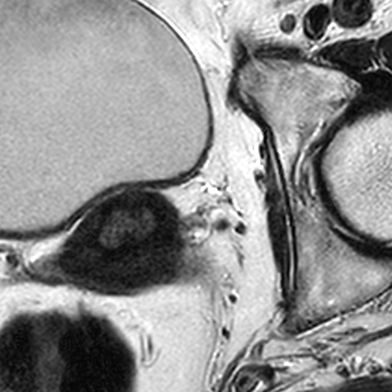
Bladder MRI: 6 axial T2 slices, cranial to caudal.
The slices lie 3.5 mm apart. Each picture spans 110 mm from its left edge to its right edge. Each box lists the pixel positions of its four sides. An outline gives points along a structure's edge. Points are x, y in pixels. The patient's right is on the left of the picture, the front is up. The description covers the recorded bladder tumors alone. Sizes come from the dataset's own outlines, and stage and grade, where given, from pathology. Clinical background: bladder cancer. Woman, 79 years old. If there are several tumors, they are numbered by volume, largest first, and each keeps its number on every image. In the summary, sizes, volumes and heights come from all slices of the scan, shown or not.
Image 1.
The slice passes just above the recorded tumor.
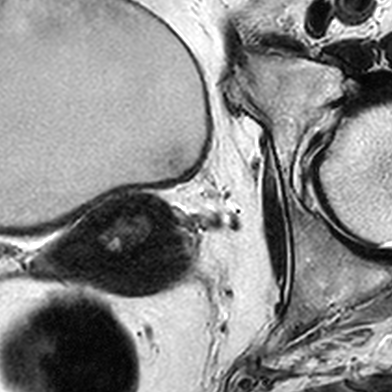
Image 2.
There is a tumor to the patient's left of the midline, 1.1 x 0.9 cm on this image. This slice lies above its largest section. Position: tumor box left=152, top=145, right=190, bottom=175.
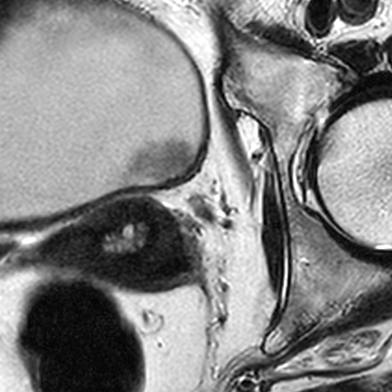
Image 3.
A tumor to the patient's left of the midline measures 2.3 x 1.3 cm in this plane. Position: tumor box left=121, top=137, right=196, bottom=181.
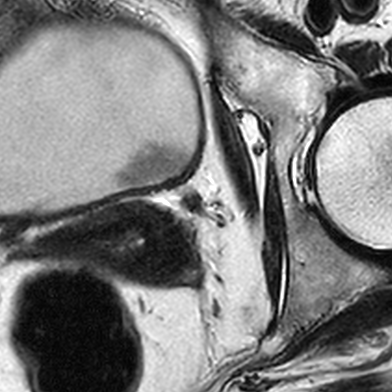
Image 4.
A tumor on the patient's left measures 2.2 x 1.2 cm in this plane. Position: tumor box left=117, top=141, right=190, bottom=186.
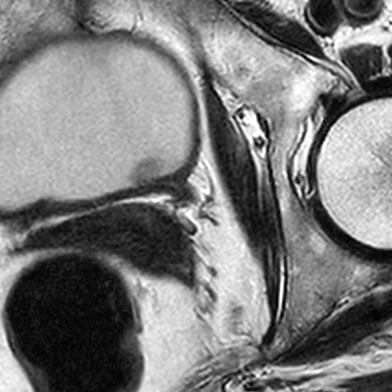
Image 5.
A tumor is seen to the patient's left of the midline; it measures 1.2 x 0.7 cm on this slice. Its largest section is on another slice. Position: tumor box left=132, top=156, right=168, bottom=183.
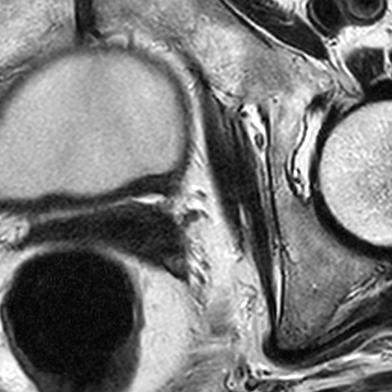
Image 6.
The slice passes just below the recorded tumor.
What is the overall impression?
There is one recorded bladder tumor. The tumor: 2.3 x 1.3 x 1.4 cm on the patient's left; largest cross-section at or near image 3. Pathology recorded a low-grade, non-muscle-invasive tumor (pTa).